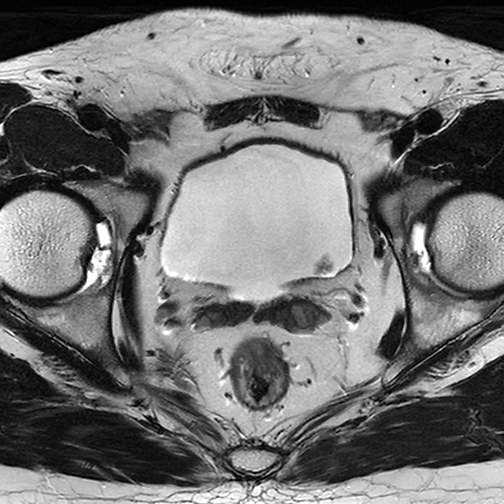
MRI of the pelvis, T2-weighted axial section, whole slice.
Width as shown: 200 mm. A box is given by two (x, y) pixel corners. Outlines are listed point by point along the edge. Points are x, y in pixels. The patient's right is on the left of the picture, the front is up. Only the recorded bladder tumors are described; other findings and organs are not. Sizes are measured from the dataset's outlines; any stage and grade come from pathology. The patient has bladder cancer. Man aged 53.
A mass is seen to the patient's left of the midline; it measures 10 x 8 mm on this slice. This slice lies below its largest section.
Mass: box (314, 253)-(334, 273).